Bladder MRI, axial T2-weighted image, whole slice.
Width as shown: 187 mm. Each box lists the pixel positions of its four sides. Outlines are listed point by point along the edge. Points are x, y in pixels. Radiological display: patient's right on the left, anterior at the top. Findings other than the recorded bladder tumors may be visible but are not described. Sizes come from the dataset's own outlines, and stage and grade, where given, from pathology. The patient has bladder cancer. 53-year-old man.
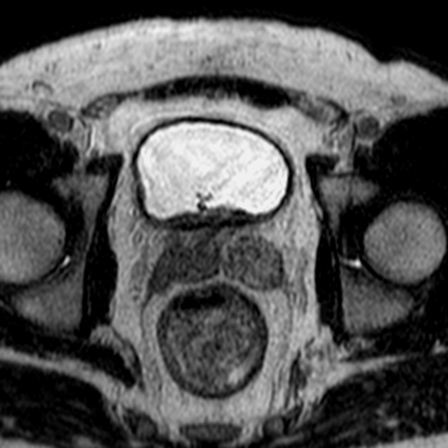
A bladder mass is seen; it measures 8 x 8 mm on this slice.
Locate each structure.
Bladder mass: box left=196, top=190, right=213, bottom=208.
Pathology recorded a low-grade, non-muscle-invasive tumor (pTa).